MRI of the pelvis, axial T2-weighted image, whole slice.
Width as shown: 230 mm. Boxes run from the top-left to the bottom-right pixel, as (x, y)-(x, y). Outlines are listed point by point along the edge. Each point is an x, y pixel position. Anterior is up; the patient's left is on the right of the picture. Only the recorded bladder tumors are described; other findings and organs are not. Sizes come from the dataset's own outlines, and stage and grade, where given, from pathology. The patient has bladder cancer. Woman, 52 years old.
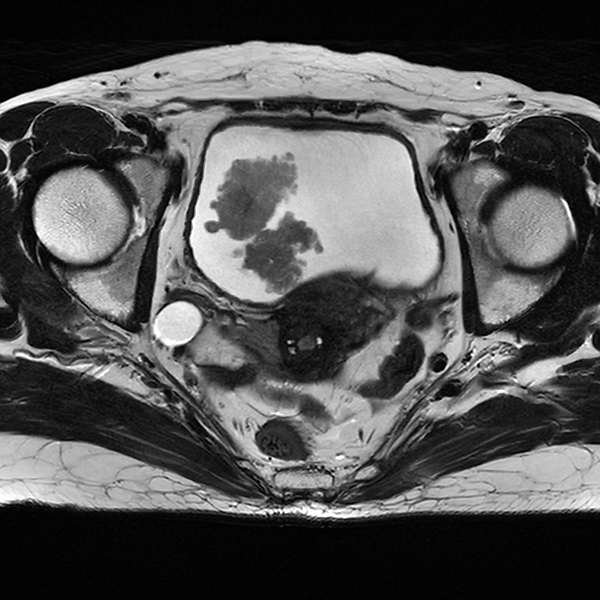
The bladder tumor occupies outline (274, 151) (293, 154) (301, 186) (275, 206) (268, 224) (294, 211) (324, 242) (318, 254) (299, 253) (303, 279) (279, 295) (231, 256) (231, 250) (242, 249) (236, 238) (222, 231) (212, 235) (204, 227) (205, 219) (217, 217) (212, 196) (228, 163).
A bladder tumor is seen; it measures 56 x 47 mm on this slice.
Pathology recorded a high-grade, muscle-invasive tumor (pT2).